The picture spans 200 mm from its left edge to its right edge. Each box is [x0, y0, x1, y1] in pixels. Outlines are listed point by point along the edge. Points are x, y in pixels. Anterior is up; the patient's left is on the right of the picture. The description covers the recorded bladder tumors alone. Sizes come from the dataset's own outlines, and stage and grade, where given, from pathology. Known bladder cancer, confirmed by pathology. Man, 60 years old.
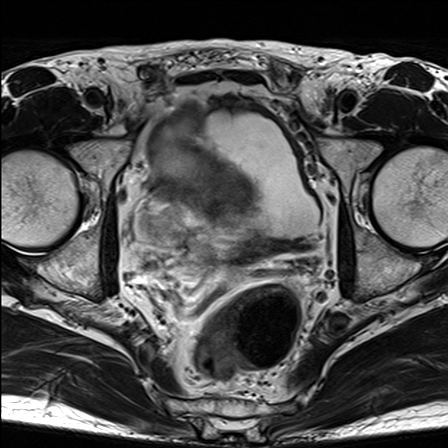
Pelvic MRI, axial T2 slice, full field of view.
There is a bladder tumor on the patient's right, 2.9 x 2.0 cm on this image.
The bladder tumor occupies outline 170,203 185,210 184,221 189,227 203,228 200,233 184,235 179,242 172,245 150,242 149,237 140,235 142,214 143,212 158,213.
Recorded pathology: non-muscle-invasive, T1.